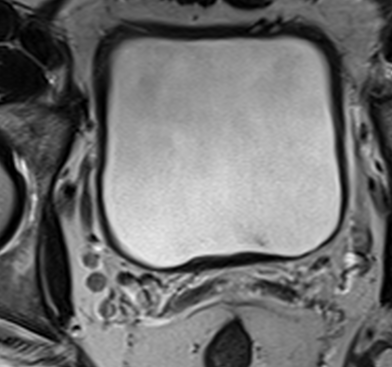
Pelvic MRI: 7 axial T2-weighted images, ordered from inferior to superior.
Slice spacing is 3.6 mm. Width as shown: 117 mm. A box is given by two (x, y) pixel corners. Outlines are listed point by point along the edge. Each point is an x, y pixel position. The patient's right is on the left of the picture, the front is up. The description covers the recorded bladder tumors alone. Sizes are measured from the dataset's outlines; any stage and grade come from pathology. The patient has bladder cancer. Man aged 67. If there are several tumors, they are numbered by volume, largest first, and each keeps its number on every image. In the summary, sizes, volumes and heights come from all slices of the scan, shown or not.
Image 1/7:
This image lies below the recorded tumor.
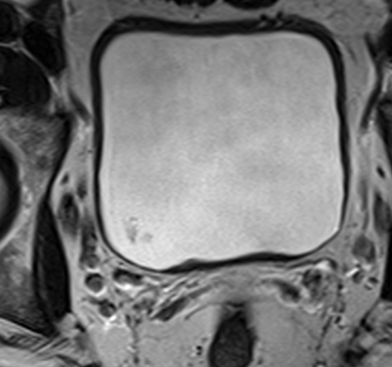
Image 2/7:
There are two recorded tumor areas on this image, sized in this plane. Tumor (larger area) at box (125, 217)-(137, 247): 9 x 4 mm on the patient's right, below its largest section. Tumor (smaller area) at box (140, 234)-(149, 241): 3 x 3 mm on the patient's right.
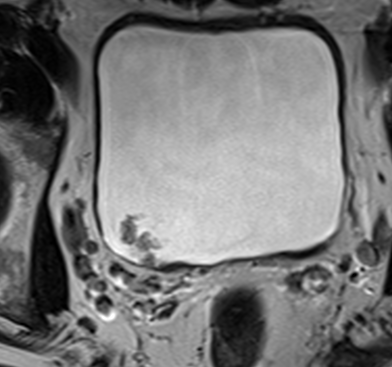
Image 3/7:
A bladder mass is seen to the patient's right of the midline; it measures 1.8 x 1.1 cm on this slice. Position: bladder mass box (121, 213)-(160, 266).
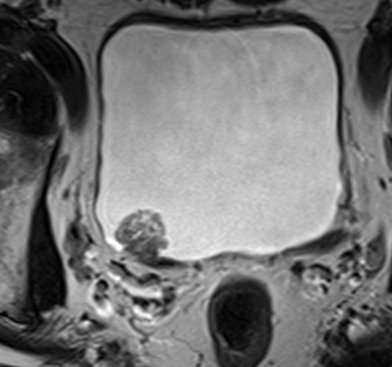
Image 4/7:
A bladder mass is seen to the patient's right of the midline; it measures 1.8 x 1.6 cm on this slice. Position: bladder mass box (113, 207)-(170, 258).
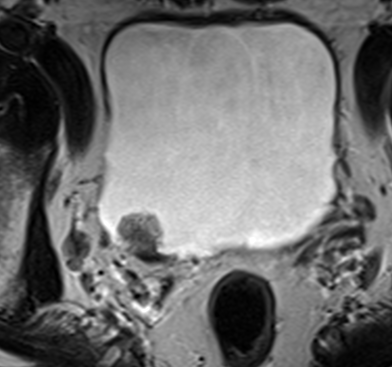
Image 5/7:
There is a bladder mass to the patient's right of the midline, 1.7 x 1.5 cm on this image. Position: bladder mass box (115, 211)-(162, 256).
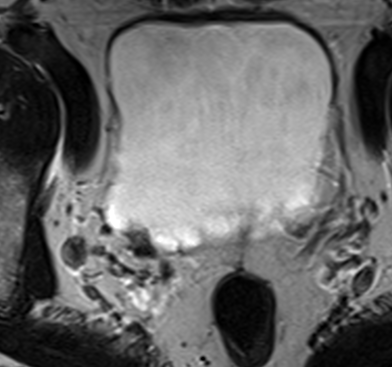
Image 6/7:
A bladder mass on the patient's right measures 10 x 7 mm in this plane. It is larger on other slices. Position: bladder mass box (123, 221)-(151, 245).
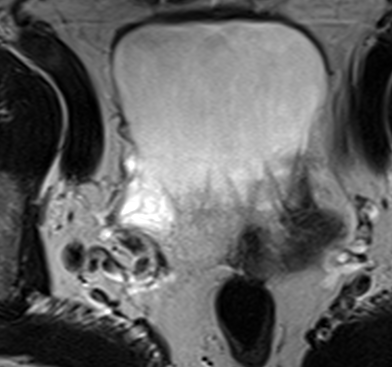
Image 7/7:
The slice passes just above the recorded tumor.
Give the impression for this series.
- A single bladder tumor is recorded.
- The tumor: 1.8 x 1.6 x 1.8 cm to the patient's right of the midline; largest cross-section at or near image 4.
- Pathology recorded a low-grade, non-muscle-invasive tumor (pTa).